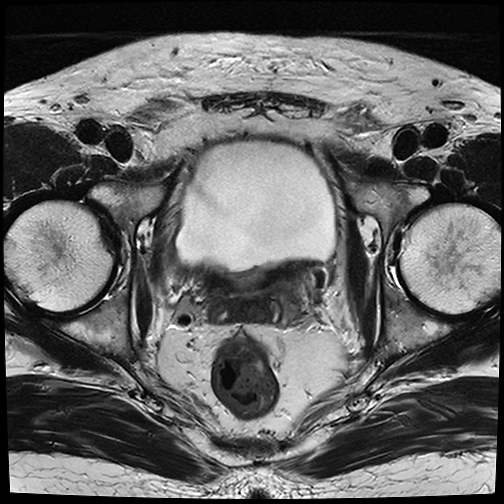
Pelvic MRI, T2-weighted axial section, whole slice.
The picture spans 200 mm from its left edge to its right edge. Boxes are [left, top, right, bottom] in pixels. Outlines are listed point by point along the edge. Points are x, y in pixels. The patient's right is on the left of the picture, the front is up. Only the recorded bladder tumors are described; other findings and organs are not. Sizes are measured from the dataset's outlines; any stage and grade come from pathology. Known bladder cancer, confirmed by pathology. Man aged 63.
A tumor measures 52 x 15 mm in this plane. This slice lies below its largest section.
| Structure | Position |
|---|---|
| tumor | outline 197,259 225,264 231,272 284,259 320,259 324,264 275,286 243,293 217,293 206,288 194,274 |